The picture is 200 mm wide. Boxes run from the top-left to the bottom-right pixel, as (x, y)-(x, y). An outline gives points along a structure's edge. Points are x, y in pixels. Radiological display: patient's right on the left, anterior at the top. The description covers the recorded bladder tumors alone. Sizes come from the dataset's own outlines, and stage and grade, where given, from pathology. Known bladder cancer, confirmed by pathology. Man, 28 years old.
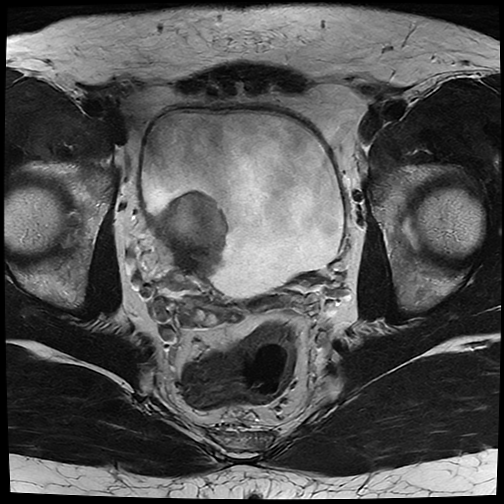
MRI of the pelvis, T2-weighted axial section.
A tumor is seen to the patient's right of the midline; it measures 3.6 x 2.7 cm on this slice.
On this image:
- Tumor: outline (189, 190) (205, 192) (220, 208) (229, 227) (224, 258) (214, 275) (196, 274) (149, 226) (166, 201)
Pathology result: pT2, invading muscle; high grade.